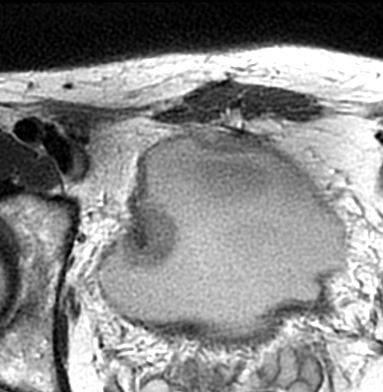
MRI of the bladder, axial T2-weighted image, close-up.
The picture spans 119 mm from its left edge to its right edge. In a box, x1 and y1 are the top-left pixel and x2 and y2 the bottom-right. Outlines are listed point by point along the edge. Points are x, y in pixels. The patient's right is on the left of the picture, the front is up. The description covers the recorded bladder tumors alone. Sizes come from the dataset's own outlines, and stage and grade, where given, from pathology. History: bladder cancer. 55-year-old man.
Findings: A mass is seen to the patient's right of the midline; it measures 2.3 x 1.9 cm on this slice.
Structures:
- Mass: outline 133,193 162,204 174,223 171,253 158,262 133,265 123,256 125,241 122,236 132,222 128,199
On pathology this was non-muscle-invasive (Ta, non-invasive papillary carcinoma) and high grade.